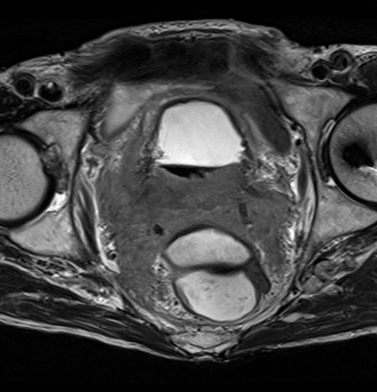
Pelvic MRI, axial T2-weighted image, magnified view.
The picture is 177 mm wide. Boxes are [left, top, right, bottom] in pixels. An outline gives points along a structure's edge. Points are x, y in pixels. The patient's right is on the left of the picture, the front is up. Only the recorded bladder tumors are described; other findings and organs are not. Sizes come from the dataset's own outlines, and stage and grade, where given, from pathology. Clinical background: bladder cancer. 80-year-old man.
Findings: A bladder tumor is seen; it measures 99 x 89 mm on this slice.
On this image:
- Bladder tumor: box [99, 132, 299, 311]
Pathology recorded a high-grade, muscle-invasive tumor (pT4).